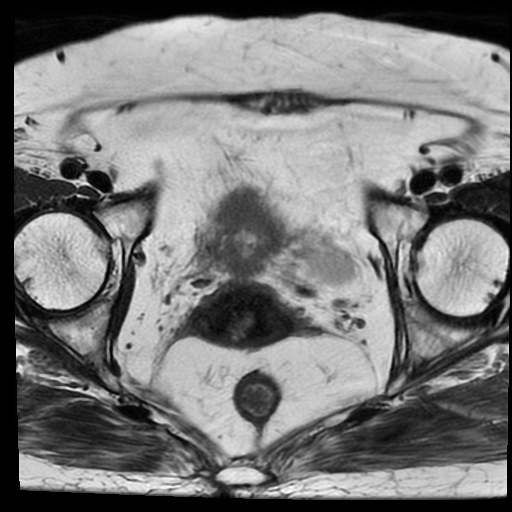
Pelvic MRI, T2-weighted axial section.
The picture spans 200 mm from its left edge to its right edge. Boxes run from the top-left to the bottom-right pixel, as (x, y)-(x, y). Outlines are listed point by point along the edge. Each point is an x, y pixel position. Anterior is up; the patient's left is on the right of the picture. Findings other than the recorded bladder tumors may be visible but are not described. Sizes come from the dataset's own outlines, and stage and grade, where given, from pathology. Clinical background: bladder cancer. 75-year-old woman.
A bladder mass measures 3.7 x 3.5 cm in this plane.
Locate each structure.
Bladder mass: outline (241, 184) (259, 191) (286, 225) (282, 250) (248, 277) (219, 268) (197, 245) (198, 234) (213, 205) (230, 188).
Pathology result: pT3, invading perivesical tissue; high grade.